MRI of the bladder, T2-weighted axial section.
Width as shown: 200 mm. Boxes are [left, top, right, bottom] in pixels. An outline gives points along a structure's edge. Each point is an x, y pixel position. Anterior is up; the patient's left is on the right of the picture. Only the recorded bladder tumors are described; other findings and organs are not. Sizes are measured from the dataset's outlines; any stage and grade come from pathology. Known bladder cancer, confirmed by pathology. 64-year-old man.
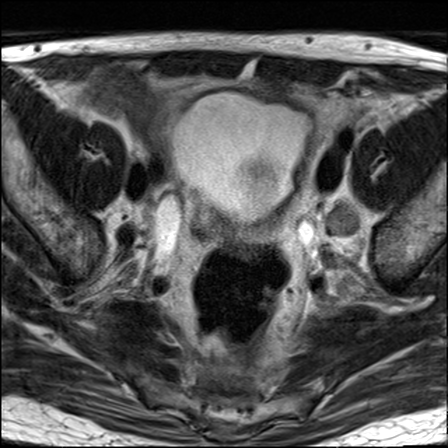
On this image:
- Bladder mass: box [228, 153, 280, 217]
There is a bladder mass, 30 x 24 mm on this image. This slice lies above its largest section.